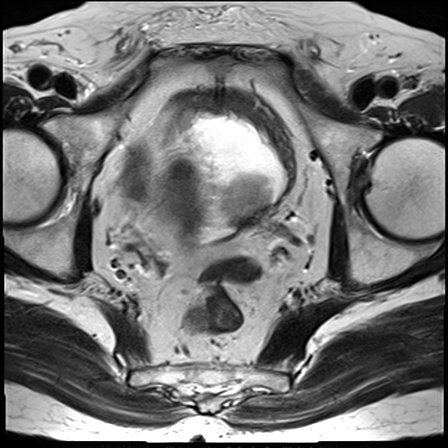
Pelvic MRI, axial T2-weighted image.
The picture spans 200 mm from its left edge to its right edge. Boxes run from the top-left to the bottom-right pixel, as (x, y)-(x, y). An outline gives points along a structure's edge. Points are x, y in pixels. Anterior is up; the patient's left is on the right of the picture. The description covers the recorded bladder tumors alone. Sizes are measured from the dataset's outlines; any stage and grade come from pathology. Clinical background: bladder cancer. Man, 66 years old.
[{"name": "mass", "at": "outline (235, 172) (258, 174) (273, 184) (272, 205) (247, 217) (242, 224) (226, 223) (220, 209) (224, 185) (231, 174)"}]
There is a mass, 28 x 23 mm on this image.
Pathology result: pTa, non-invasive papillary carcinoma; low grade.